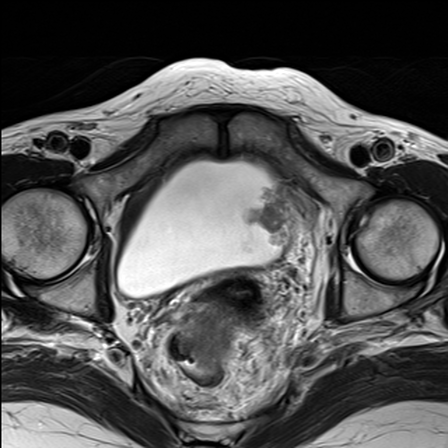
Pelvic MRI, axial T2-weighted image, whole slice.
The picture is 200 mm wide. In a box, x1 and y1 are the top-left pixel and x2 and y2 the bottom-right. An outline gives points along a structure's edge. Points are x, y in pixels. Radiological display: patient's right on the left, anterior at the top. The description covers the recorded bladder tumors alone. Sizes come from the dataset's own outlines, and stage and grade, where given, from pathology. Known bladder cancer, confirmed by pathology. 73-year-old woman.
Structures:
- Tumor: outline 276,184 280,184 286,191 286,199 282,205 284,212 282,226 289,228 289,241 286,245 268,245 270,234 258,223 256,226 255,221 244,223 242,220 242,209 245,206 259,207 263,203 261,199 261,185 268,188
There is a tumor on the patient's left, 30 x 24 mm on this image.
Pathology: non-muscle-invasive bladder cancer, pTa, high grade.